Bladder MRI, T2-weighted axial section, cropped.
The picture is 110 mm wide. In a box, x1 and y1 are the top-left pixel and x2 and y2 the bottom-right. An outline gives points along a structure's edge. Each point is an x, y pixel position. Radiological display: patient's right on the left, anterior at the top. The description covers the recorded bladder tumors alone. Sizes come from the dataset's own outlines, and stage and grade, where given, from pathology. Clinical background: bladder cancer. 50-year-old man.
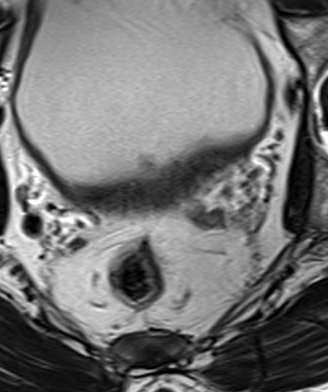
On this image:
- Mass: box x1=134 y1=153 x2=160 y2=173
A mass is seen; it measures 10 x 8 mm on this slice. It is larger on other slices.